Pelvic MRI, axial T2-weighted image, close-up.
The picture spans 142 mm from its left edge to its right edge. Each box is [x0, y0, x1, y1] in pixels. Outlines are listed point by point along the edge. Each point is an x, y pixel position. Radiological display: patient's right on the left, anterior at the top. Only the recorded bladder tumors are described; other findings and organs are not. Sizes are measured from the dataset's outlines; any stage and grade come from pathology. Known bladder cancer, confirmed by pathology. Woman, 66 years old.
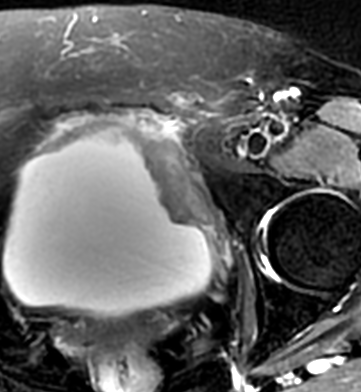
There is a tumor to the patient's left of the midline, 44 x 25 mm on this image.
Tumor: outline 142,142 172,142 183,149 185,163 211,197 217,220 185,217 179,224 168,222 156,183 142,170.
Pathology: muscle-invasive bladder cancer, pT2, high grade.